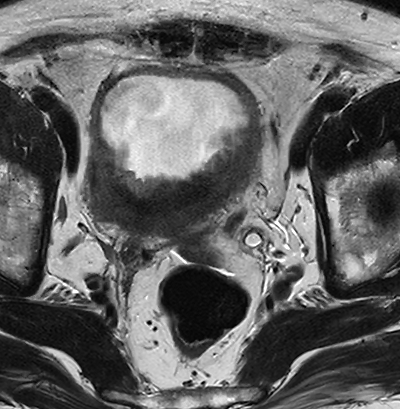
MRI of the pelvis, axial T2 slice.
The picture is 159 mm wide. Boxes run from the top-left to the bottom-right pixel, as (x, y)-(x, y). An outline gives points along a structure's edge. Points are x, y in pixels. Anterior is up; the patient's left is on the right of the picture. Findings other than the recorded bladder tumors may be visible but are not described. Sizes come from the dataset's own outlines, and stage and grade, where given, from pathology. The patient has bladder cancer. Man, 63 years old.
A tumor is seen; it measures 78 x 54 mm on this slice.
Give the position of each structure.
The tumor occupies outline (244, 99) (259, 120) (256, 161) (241, 193) (211, 223) (172, 237) (141, 238) (93, 218) (83, 196) (89, 140) (101, 137) (118, 147) (125, 141) (128, 165) (137, 176) (186, 174) (212, 154) (207, 144) (211, 132) (233, 125).
Recorded pathology: muscle-invasive, T2.